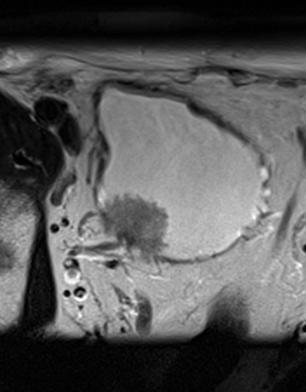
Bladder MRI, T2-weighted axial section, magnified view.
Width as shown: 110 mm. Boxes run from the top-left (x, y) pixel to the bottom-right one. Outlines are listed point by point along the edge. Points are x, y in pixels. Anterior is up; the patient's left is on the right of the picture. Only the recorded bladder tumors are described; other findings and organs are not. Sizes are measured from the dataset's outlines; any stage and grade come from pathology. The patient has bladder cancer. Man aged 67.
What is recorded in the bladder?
A bladder mass is seen on the patient's right; it measures 27 x 19 mm on this slice.
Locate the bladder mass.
Box (103, 191) to (169, 253).
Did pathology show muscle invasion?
Pathology: non-muscle-invasive bladder cancer, pTa, low grade.